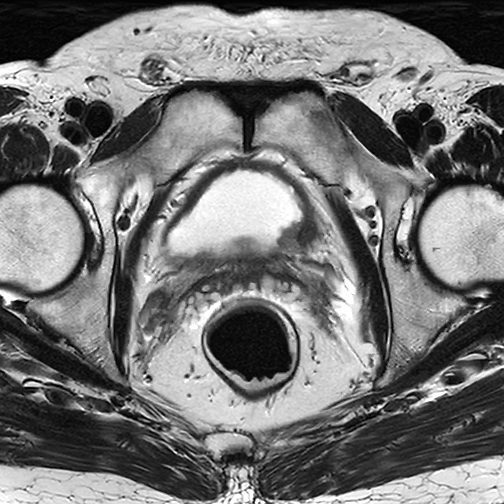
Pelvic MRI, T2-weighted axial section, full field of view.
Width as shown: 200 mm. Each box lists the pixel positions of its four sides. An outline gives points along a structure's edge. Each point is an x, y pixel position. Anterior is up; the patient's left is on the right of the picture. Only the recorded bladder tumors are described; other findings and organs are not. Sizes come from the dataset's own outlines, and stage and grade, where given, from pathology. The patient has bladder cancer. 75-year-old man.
Findings: There is a mass to the patient's left of the midline, 16 x 10 mm on this image. This slice lies below its largest section.
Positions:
- Mass: box left=275, top=218, right=306, bottom=250